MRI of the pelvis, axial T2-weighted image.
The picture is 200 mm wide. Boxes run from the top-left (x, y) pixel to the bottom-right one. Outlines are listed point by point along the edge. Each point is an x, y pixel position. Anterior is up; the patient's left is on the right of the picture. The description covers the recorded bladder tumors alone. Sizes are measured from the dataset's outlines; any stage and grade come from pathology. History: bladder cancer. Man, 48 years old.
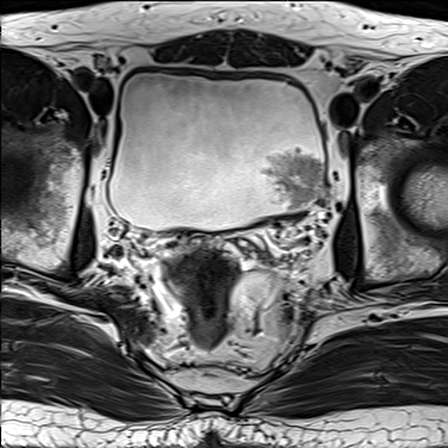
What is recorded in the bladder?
There is a tumor on the patient's left, 30 x 29 mm on this image.
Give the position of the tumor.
Box (259, 147) to (324, 210).
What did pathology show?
Pathology result: pTa, non-invasive papillary carcinoma; low grade.